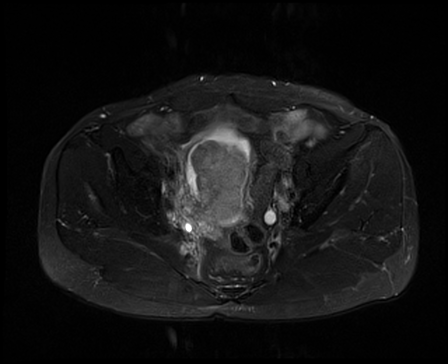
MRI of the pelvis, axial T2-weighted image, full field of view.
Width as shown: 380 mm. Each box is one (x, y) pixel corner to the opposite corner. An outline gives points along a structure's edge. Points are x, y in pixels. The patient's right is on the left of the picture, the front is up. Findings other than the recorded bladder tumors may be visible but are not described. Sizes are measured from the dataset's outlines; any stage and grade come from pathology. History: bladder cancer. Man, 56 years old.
A bladder mass measures 74 x 56 mm in this plane.
Structures:
- Bladder mass: box (190, 139) to (247, 222)
Recorded pathology: muscle-invasive, T2.